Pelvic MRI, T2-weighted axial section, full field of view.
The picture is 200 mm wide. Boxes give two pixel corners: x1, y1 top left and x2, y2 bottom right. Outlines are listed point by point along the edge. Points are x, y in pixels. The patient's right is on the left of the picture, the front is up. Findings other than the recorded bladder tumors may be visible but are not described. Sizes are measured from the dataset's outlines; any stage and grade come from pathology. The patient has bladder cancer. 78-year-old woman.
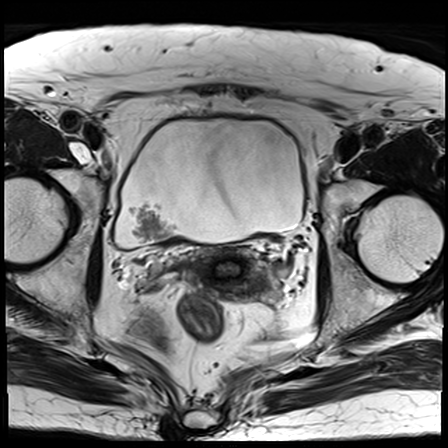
There are two recorded tumor areas on this image, sized in this plane. Area 1: 25 x 20 mm to the patient's right of the midline. Area 2: 5 x 4 mm on the patient's right.
Tumor area 1 is seen at box x1=127 y1=200 x2=180 y2=245.
Tumor area 2: box x1=153 y1=203 x2=161 y2=209.
Pathology recorded a low-grade, non-muscle-invasive tumor (pTa).